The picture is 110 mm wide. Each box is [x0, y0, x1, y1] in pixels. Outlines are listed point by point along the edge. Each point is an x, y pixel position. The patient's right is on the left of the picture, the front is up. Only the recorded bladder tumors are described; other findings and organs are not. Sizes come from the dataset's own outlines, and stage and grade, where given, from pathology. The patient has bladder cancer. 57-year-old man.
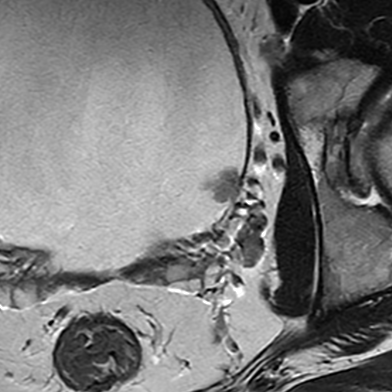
MRI of the pelvis, axial T2 slice, magnified view.
Findings: There is a bladder mass to the patient's left of the midline, 12 x 10 mm on this image.
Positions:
- Bladder mass: box [201, 167, 241, 201]
Pathology: non-muscle-invasive bladder cancer, pTa, low grade.